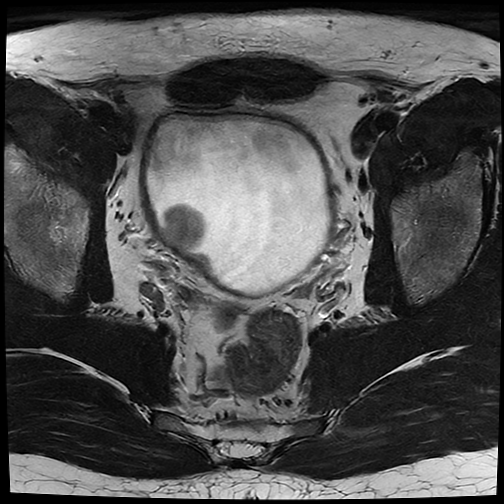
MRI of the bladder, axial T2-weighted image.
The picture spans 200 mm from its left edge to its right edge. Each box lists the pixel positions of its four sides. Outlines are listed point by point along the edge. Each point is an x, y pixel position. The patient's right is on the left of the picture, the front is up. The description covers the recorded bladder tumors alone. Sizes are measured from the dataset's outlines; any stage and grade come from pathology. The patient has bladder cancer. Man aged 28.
A bladder mass is seen to the patient's right of the midline; it measures 3.1 x 1.9 cm on this slice. This slice lies above its largest section.
The bladder mass occupies outline (176, 200) (192, 205) (206, 221) (206, 236) (192, 249) (194, 252) (201, 252) (213, 259) (213, 266) (208, 270) (201, 268) (192, 258) (182, 253) (179, 255) (160, 236) (162, 219).